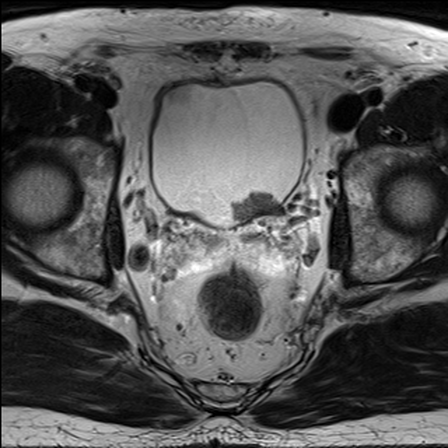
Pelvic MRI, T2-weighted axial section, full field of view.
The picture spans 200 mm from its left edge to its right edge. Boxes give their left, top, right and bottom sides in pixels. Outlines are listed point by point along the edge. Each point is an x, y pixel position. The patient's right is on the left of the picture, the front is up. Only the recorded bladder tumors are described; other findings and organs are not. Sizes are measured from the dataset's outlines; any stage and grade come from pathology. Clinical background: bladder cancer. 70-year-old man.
There are two recorded tumor areas on this image, sized in this plane. Area 1: 24 x 15 mm. Area 2: 14 x 9 mm to the patient's right of the midline.
Tumor area 1 occupies outline (252, 189) (255, 192) (269, 192) (279, 203) (282, 203) (282, 206) (275, 206) (270, 210) (258, 210) (245, 221) (234, 220) (228, 203) (245, 199).
Tumor area 2 is seen at box left=167, top=85, right=192, bottom=103.
Pathology, the same for each: non-muscle-invasive, pTa, high grade.